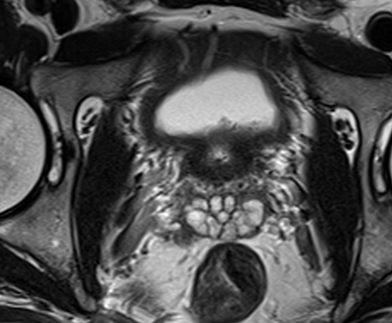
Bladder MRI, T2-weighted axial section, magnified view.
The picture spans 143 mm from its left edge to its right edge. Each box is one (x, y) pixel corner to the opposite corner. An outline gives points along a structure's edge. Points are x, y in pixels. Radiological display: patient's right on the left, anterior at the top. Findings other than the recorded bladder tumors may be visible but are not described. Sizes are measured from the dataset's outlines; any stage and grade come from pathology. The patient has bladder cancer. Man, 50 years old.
There is a bladder mass, 6 x 5 mm on this image. Its largest section is on another slice.
[{"name": "bladder mass", "at": "box (216, 115) to (231, 128)"}]